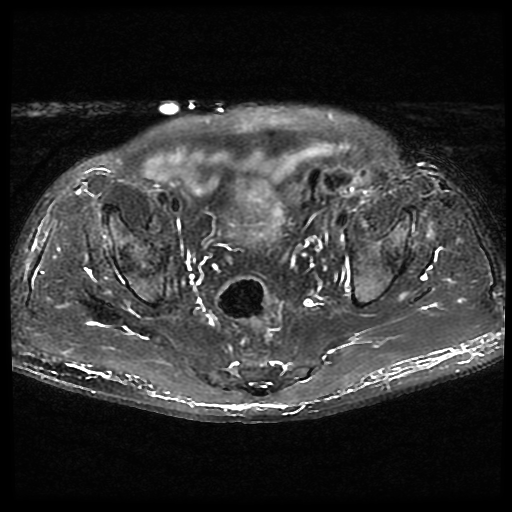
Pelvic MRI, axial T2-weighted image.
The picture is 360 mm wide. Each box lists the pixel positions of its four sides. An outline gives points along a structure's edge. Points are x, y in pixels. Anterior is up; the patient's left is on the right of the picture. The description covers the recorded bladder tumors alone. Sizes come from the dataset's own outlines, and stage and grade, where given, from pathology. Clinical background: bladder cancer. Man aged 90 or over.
Mass: outline (278, 203) (282, 209) (281, 219) (285, 221) (285, 224) (278, 226) (278, 238) (272, 239) (273, 234) (266, 233) (266, 231) (273, 221) (271, 211).
A mass measures 2.6 x 1.3 cm in this plane. This slice lies above its largest section.